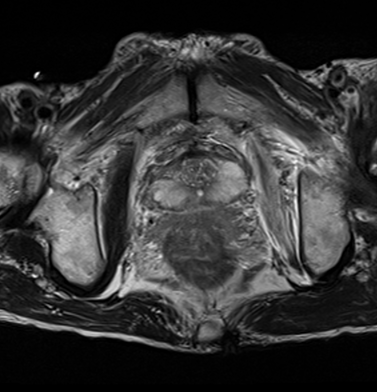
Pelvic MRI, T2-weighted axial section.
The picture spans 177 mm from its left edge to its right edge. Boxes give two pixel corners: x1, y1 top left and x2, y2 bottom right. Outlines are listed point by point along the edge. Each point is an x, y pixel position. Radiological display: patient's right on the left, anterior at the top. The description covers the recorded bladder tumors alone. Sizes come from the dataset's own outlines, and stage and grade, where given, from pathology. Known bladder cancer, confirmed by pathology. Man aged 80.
There is a bladder mass, 52 x 30 mm on this image. This slice lies below its largest section.
The bladder mass lies at box x1=139 y1=196 x2=247 y2=247.